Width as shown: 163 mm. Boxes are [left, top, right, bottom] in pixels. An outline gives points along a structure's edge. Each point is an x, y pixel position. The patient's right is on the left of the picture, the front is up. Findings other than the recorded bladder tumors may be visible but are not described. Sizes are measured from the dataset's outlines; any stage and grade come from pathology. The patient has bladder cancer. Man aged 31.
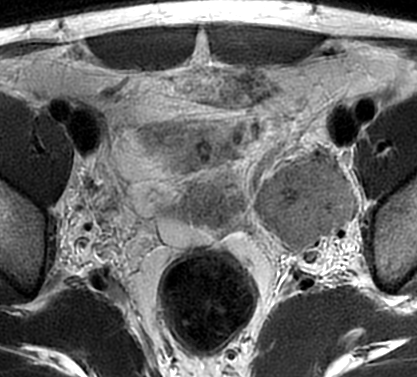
Pelvic MRI, axial T2 slice, cropped.
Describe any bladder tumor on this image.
A mass is seen; it measures 3.4 x 2.2 cm on this slice. Its largest section is on another slice.
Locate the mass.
Box [164, 172, 249, 226].